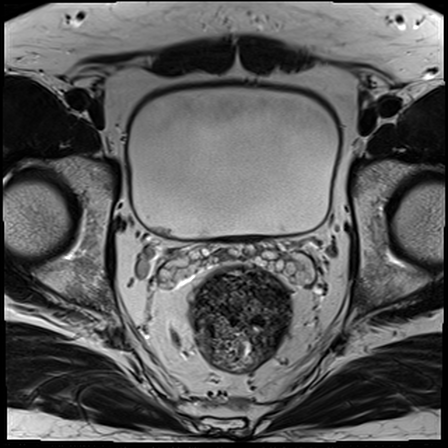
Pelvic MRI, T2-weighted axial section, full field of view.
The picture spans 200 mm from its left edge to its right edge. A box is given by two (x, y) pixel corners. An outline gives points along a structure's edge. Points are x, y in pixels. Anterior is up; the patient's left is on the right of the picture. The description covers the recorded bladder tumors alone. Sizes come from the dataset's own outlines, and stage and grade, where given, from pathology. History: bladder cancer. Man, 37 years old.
Findings: A mass to the patient's right of the midline measures 11 x 4 mm in this plane.
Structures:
- Mass: box (148, 225)-(171, 233)
Pathology result: pTa, non-invasive papillary carcinoma; low grade.